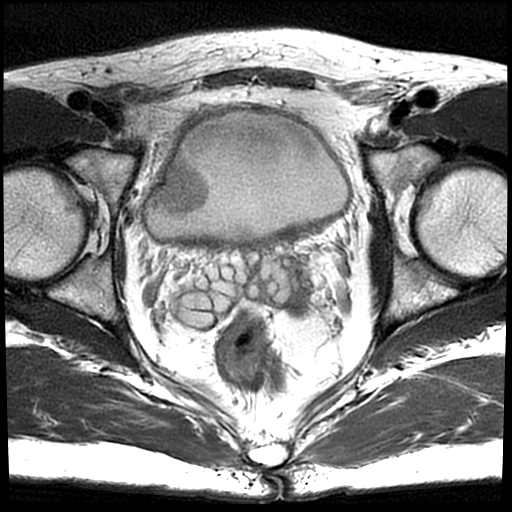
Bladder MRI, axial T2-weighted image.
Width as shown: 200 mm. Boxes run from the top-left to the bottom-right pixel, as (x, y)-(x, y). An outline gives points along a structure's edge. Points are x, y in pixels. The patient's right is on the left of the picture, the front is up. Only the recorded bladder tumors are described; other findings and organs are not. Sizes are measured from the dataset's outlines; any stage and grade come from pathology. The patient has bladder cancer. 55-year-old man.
Structures:
- Mass: outline (178, 147) (200, 169) (205, 180) (206, 195) (203, 203) (182, 215) (171, 217) (152, 202) (146, 201) (165, 173) (171, 152)
There is a mass on the patient's right, 28 x 24 mm on this image.
Pathology result: pTa, non-invasive papillary carcinoma; high grade.